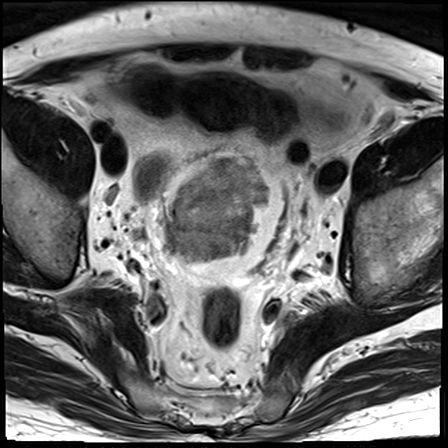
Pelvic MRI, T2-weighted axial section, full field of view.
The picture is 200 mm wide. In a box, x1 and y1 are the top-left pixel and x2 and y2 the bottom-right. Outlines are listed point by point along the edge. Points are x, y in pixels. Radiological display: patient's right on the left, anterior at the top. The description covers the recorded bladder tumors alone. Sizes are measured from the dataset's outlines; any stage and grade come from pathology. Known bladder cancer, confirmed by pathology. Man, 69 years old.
A bladder tumor measures 5.9 x 4.1 cm in this plane.
The bladder tumor is seen at box x1=160 y1=155 x2=269 y2=266.
Pathology: muscle-invasive bladder cancer, pT2, high grade.